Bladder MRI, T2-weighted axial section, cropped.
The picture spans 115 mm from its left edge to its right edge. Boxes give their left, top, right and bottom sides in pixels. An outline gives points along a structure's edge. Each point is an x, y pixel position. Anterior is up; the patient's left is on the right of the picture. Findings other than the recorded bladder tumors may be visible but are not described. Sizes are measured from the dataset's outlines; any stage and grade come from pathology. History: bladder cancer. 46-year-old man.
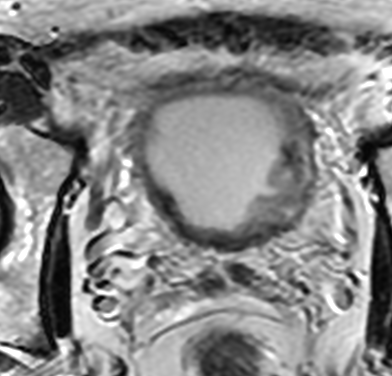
Bladder tumor: box left=234, top=137, right=305, bottom=237.
A bladder tumor on the patient's left measures 3.4 x 1.4 cm in this plane.
Pathology: muscle-invasive bladder cancer, pT4, high grade.